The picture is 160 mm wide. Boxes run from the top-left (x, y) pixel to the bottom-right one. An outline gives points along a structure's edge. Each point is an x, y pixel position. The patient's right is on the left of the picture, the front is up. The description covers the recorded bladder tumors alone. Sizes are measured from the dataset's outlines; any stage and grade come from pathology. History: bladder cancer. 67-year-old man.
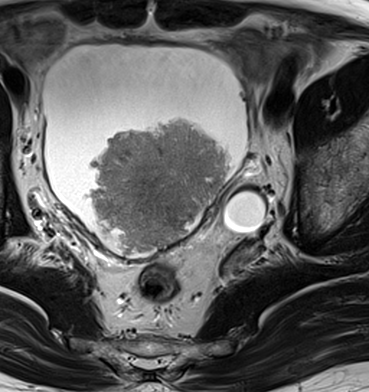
Bladder MRI, T2-weighted axial section, close-up.
Findings: A tumor is seen; it measures 67 x 55 mm on this slice.
On this image:
- Tumor: box (82, 115) to (231, 256)
Pathology: muscle-invasive bladder cancer, pT4, low grade.